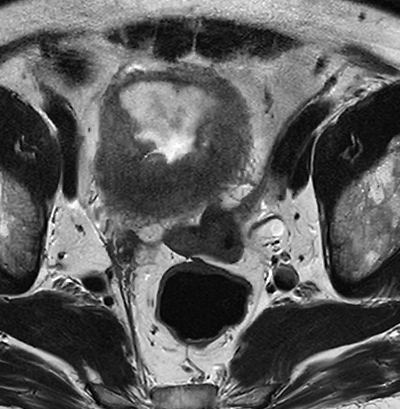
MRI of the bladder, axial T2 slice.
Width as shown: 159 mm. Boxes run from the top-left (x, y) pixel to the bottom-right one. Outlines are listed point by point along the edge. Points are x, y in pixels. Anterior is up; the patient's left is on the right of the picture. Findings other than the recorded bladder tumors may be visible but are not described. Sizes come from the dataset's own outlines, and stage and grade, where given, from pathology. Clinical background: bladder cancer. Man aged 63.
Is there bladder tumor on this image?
There is a mass, 7.0 x 6.2 cm on this image.
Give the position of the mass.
Box (93, 75) to (249, 218).
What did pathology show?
Pathology result: pT2, invading muscle; high grade.